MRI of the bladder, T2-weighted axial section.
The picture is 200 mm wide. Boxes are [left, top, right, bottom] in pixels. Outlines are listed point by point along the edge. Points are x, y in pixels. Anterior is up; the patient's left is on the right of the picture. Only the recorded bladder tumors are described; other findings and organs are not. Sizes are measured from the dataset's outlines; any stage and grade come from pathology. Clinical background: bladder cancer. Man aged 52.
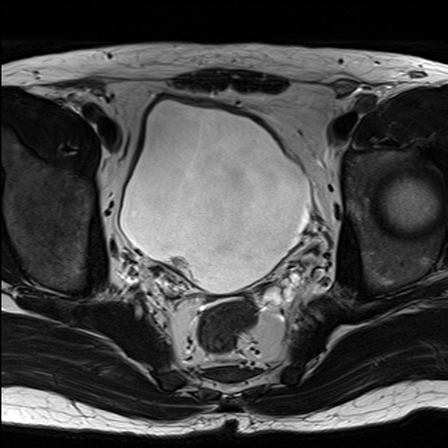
Findings: A bladder mass to the patient's right of the midline measures 1.9 x 0.8 cm in this plane.
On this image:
- Bladder mass: outline 175,255 188,259 189,265 193,269 192,275 198,277 200,282 186,279 178,270 172,269 172,263 167,259 168,256
Pathology recorded a low-grade, non-muscle-invasive tumor (pTa).